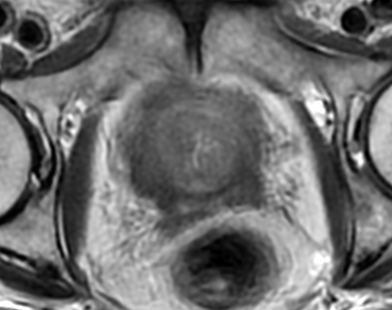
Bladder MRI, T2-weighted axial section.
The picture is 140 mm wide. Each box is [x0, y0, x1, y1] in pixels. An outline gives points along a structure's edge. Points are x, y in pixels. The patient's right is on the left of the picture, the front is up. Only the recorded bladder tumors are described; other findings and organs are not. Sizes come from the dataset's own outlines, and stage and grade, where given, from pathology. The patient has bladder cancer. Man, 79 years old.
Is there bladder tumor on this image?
A bladder mass measures 28 x 24 mm in this plane.
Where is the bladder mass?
Outline 195,106 222,106 254,120 260,130 256,152 236,169 205,165 193,136.
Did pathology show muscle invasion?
On pathology this was muscle-invasive (T2, invading muscle) and high grade.